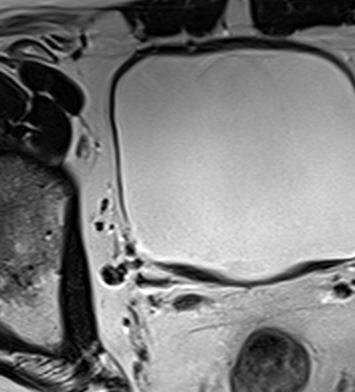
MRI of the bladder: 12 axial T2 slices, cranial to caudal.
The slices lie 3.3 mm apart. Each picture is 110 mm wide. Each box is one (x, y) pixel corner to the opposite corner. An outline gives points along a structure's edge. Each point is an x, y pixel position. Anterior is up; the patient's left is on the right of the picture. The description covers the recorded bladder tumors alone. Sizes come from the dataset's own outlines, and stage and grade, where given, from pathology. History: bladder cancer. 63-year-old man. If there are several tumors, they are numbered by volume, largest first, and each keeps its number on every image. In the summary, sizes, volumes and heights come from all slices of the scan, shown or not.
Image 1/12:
This image lies above the recorded tumors.
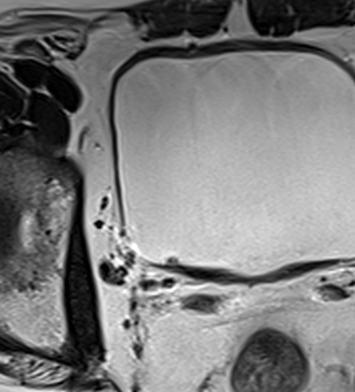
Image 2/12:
Tumor 2 at box (164, 257) to (177, 264): 5 x 3 mm to the patient's right of the midline.
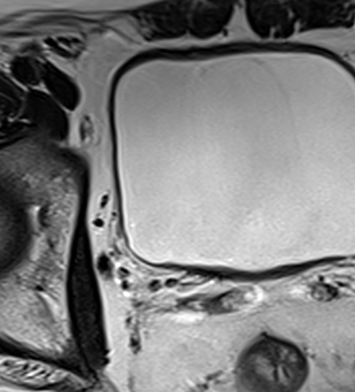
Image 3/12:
This image lies between recorded tumor areas.
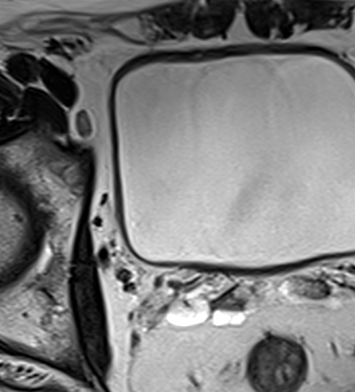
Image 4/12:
This image lies between recorded tumor areas.
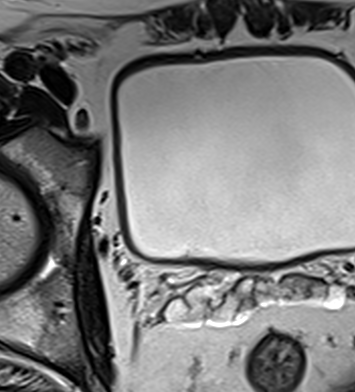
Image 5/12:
Tumor 1 at box (178, 251) to (189, 258): 4 x 3 mm on the patient's right, larger on other slices.
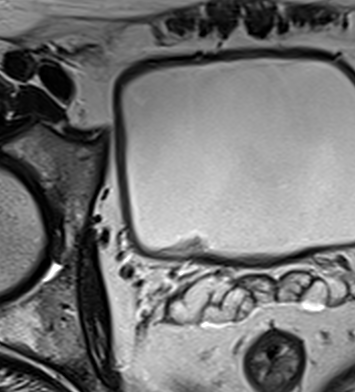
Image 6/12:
Tumor 1 at box (158, 237) to (207, 254): 16 x 6 mm to the patient's right of the midline, largest section on another slice.
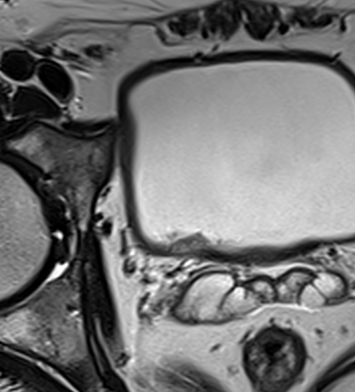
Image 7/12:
Tumor 1 at box (166, 231) to (209, 252): 14 x 8 mm on the patient's right, largest section on another slice.
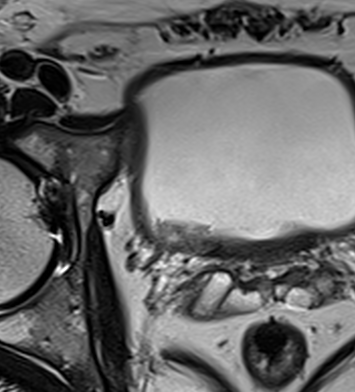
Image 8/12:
Tumor 1 at box (156, 216) to (207, 240): 17 x 8 mm to the patient's right of the midline.
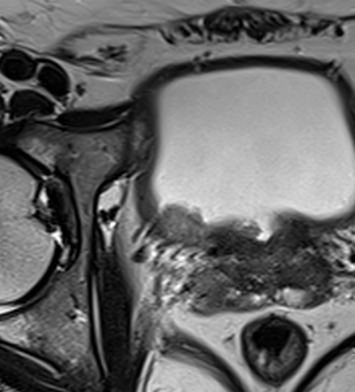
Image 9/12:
Tumor 1 at box (160, 202) to (205, 244): 16 x 13 mm on the patient's right.
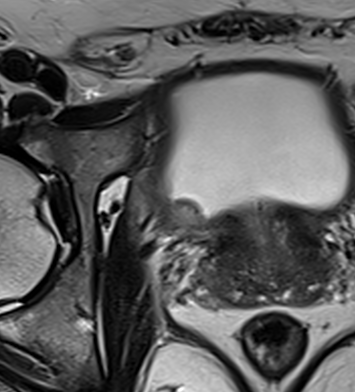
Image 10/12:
Tumor 1 at box (172, 198) to (203, 223): 12 x 7 mm on the patient's right, largest section on another slice.
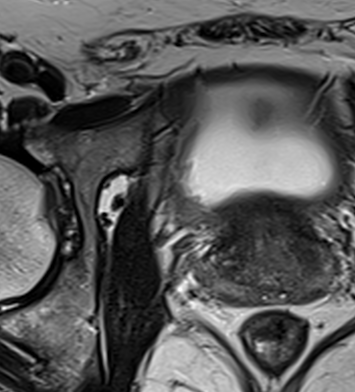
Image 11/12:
Tumor 1 at box (182, 198) to (205, 215): 8 x 6 mm to the patient's right of the midline, larger on other slices.
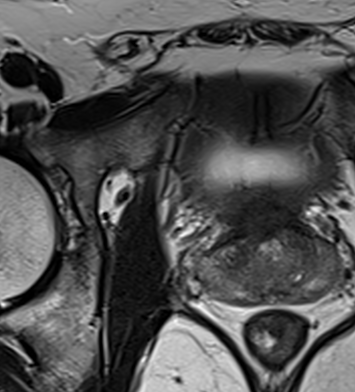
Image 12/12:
The slice passes just below the recorded tumors.
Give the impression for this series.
There are two recorded bladder tumors. Tumor 1: 16 x 13 x 23 mm on the patient's right, pTa high grade on pathology; largest cross-section at or near image 9. Tumor 2: 5 x 3 mm to the patient's right of the midline, pT1 high grade on pathology; largest cross-section at or near image 2.